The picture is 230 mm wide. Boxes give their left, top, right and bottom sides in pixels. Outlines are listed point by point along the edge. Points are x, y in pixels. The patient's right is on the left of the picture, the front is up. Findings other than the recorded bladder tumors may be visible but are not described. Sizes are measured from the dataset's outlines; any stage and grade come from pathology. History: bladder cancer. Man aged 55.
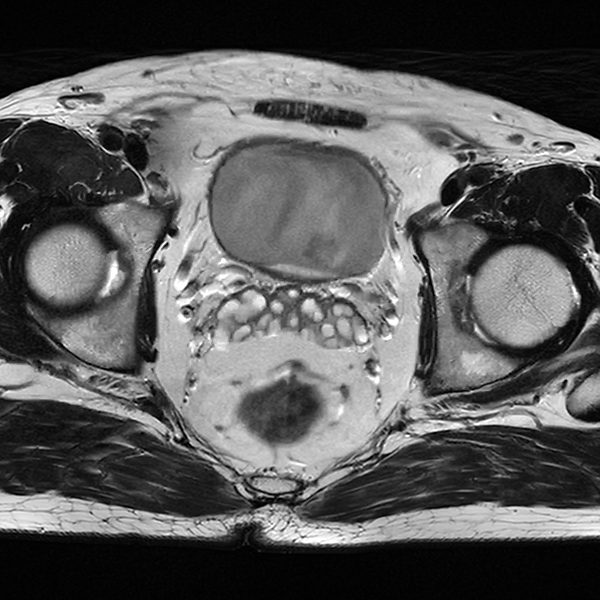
MRI of the bladder, T2-weighted axial section, whole slice.
A bladder mass is seen; it measures 1.7 x 1.5 cm on this slice. Its largest section is on another slice.
Bladder mass: outline (316, 234) (332, 234) (342, 240) (342, 249) (331, 270) (309, 263) (302, 255) (305, 242).